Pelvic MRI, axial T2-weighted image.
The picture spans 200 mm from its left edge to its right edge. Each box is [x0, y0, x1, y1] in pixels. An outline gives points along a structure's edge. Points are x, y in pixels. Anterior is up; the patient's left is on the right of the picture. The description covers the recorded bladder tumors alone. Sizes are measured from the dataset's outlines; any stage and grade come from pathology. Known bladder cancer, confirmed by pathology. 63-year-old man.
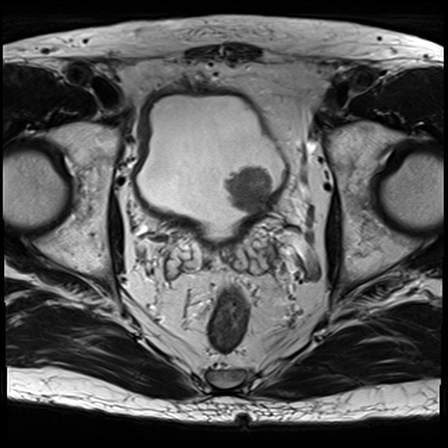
A bladder mass measures 24 x 23 mm in this plane.
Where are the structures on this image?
The bladder mass occupies box [223, 165, 271, 213].
On pathology this was non-muscle-invasive (T1, invading subepithelial connective tissue) and high grade.